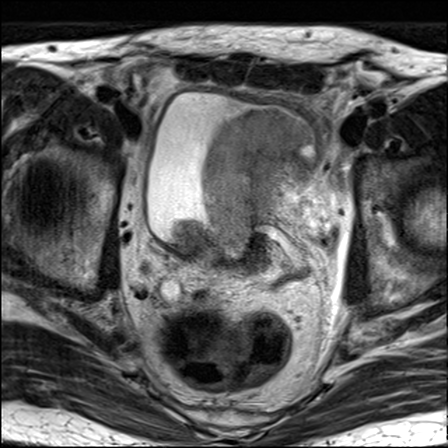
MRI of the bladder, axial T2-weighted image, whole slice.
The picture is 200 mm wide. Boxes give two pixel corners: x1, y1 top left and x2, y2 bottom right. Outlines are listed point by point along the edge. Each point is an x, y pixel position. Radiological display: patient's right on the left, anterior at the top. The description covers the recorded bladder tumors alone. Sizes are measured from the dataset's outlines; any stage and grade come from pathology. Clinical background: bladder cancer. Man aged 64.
Findings: There is a bladder tumor, 70 x 46 mm on this image.
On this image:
- Bladder tumor: box x1=200 y1=106 x2=314 y2=254
Pathology recorded a high-grade, muscle-invasive tumor (pT3).